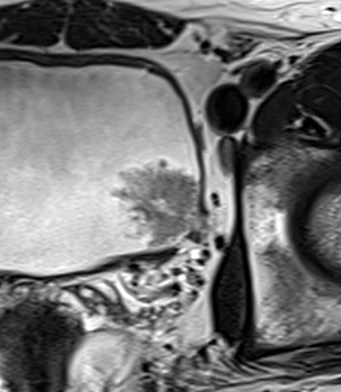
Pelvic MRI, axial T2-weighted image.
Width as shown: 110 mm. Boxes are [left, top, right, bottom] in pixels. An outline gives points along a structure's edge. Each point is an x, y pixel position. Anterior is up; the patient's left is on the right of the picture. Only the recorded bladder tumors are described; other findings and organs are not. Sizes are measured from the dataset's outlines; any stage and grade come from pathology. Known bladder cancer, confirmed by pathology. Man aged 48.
A bladder mass is seen to the patient's left of the midline; it measures 30 x 29 mm on this slice.
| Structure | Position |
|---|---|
| bladder mass | outline 160,160 167,160 169,171 179,167 195,175 199,210 183,235 152,247 152,234 146,239 129,237 131,206 111,197 109,187 123,189 129,183 121,179 119,169 142,169 144,164 158,166 |
Pathology recorded a low-grade, non-muscle-invasive tumor (pTa).